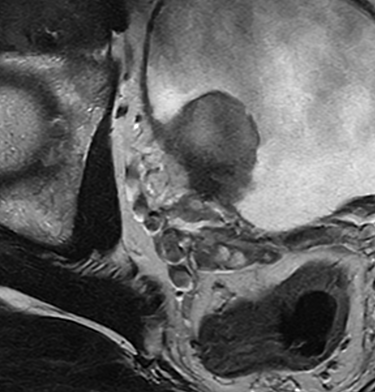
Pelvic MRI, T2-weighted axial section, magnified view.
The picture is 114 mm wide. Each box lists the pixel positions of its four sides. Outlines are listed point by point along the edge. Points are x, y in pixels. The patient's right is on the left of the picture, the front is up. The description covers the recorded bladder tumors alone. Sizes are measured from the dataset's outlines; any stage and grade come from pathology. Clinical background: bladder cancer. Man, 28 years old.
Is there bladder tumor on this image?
A tumor on the patient's right measures 3.6 x 2.7 cm in this plane.
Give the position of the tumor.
Outline (209, 90) (230, 93) (249, 114) (261, 138) (255, 179) (241, 201) (218, 200) (157, 137) (179, 105).
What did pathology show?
Recorded pathology: muscle-invasive, T2.